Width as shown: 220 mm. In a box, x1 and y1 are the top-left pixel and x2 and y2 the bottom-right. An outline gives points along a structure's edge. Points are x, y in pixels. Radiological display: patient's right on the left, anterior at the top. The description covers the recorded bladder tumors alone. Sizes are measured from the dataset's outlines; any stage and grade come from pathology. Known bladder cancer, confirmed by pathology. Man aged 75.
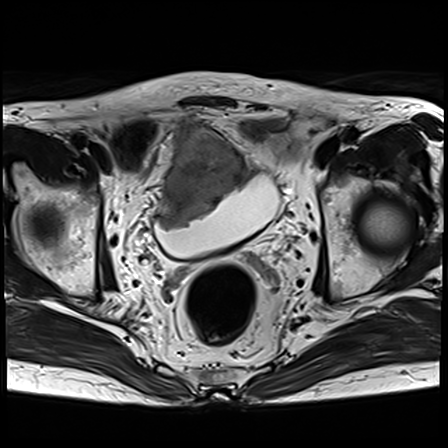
MRI of the pelvis, axial T2 slice, full field of view.
A tumor measures 57 x 44 mm in this plane.
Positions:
- Tumor: outline 182,119 202,123 237,149 252,165 254,177 219,202 205,220 161,230 154,213 168,177 177,123
Pathology recorded a high-grade, muscle-invasive tumor (pT3).